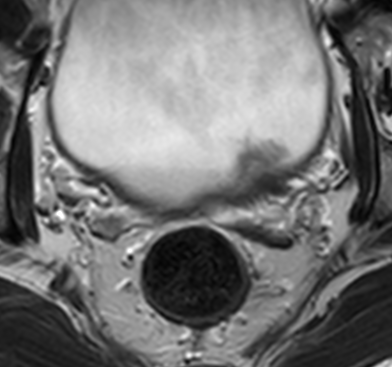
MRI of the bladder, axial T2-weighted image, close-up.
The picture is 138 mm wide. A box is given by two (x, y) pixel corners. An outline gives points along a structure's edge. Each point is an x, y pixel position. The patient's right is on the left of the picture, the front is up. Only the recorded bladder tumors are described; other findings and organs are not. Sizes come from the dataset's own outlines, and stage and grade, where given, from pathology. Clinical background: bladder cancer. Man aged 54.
There is a bladder mass on the patient's left, 27 x 18 mm on this image.
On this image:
- Bladder mass: outline (251, 138) (265, 138) (272, 142) (290, 159) (269, 182) (260, 188) (244, 193) (233, 193) (221, 184) (228, 172) (230, 154) (241, 143)
On pathology this was non-muscle-invasive (Ta, non-invasive papillary carcinoma) and low grade.